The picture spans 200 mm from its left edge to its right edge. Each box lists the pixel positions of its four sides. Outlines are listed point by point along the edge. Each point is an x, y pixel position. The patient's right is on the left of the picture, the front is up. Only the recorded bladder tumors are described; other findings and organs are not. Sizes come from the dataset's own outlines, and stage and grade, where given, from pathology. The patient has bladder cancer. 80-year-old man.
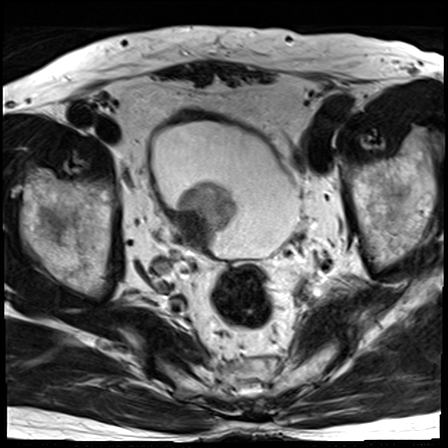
Pelvic MRI, axial T2-weighted image, full field of view.
The bladder mass is seen at outline (207, 179) (228, 191) (235, 205) (235, 213) (214, 235) (210, 245) (203, 238) (202, 221) (196, 210) (177, 207) (177, 200) (185, 189).
A bladder mass is seen; it measures 3.0 x 2.7 cm on this slice.
Pathology: muscle-invasive bladder cancer, pT2, high grade.